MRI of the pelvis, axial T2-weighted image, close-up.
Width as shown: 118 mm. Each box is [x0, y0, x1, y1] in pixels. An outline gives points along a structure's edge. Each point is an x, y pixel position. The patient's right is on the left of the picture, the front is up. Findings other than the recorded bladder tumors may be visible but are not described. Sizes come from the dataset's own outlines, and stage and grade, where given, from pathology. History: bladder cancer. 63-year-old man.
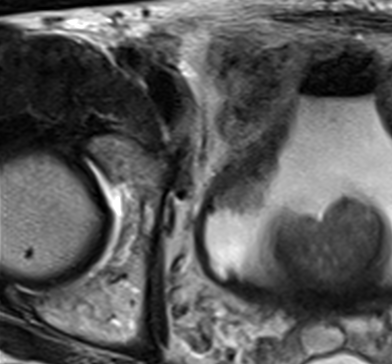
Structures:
- Tumor: outline 270,156 278,162 280,168 270,185 266,203 257,212 218,212 210,208 210,199 255,179 264,170
There is a tumor to the patient's right of the midline, 25 x 13 mm on this image.
Recorded pathology: non-muscle-invasive, T1.